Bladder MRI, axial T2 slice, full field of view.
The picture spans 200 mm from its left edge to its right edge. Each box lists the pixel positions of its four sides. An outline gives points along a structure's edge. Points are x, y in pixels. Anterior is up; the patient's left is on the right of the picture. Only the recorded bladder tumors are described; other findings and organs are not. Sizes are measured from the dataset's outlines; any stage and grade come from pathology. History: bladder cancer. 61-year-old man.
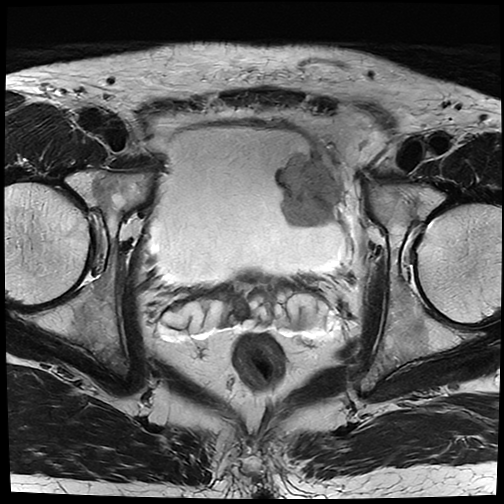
A bladder tumor on the patient's left measures 32 x 28 mm in this plane.
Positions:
- Bladder tumor: box left=275, top=149, right=341, bottom=225
Pathology recorded a high-grade, muscle-invasive tumor (pT3).